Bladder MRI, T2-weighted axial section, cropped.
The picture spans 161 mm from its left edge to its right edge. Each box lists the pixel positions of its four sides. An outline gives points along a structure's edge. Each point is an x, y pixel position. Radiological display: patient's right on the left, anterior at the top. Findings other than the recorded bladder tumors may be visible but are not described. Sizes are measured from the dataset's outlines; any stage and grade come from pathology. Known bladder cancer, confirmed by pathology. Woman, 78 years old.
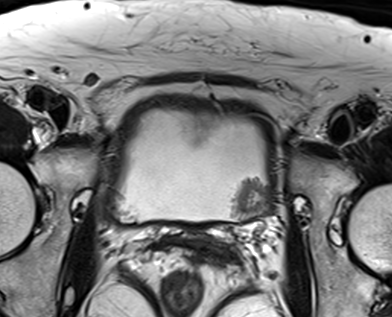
Tumor area 1 lies at outline (247, 177) (257, 177) (263, 186) (269, 186) (268, 209) (236, 221) (230, 218) (231, 209) (227, 206) (241, 180).
Tumor area 2 is seen at outline (111, 189) (119, 192) (125, 198) (125, 201) (122, 201) (117, 196) (114, 195) (113, 196) (119, 204) (117, 209) (128, 210) (130, 215) (139, 213) (137, 222) (133, 218) (125, 219) (123, 216) (119, 221) (110, 213) (107, 207) (111, 203).
Two tumor areas are recorded; sizes are in this plane. Area 1: 22 x 17 mm to the patient's left of the midline. Area 2: 18 x 10 mm on the patient's right, larger on other slices.
Each is recorded as non-muscle-invasive (pTa), low grade.